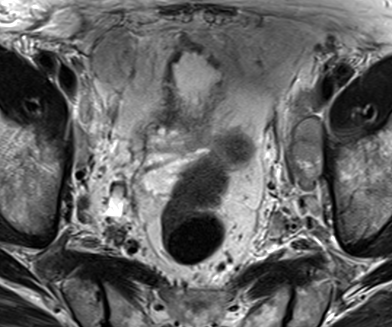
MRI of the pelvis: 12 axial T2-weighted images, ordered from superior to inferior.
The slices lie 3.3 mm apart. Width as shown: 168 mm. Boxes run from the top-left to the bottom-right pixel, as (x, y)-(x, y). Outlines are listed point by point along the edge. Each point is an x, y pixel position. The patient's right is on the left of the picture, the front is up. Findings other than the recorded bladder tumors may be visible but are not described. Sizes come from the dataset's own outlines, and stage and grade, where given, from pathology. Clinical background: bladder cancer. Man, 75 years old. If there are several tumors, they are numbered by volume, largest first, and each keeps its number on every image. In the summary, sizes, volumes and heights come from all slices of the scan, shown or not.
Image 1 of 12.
The slice passes just above the recorded tumor.
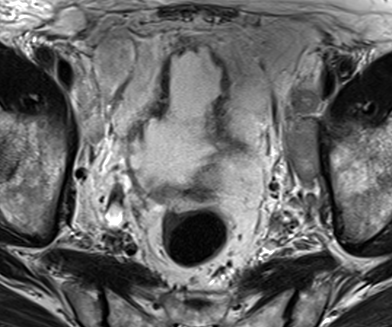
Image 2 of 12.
A bladder tumor is seen; it measures 1.4 x 0.9 cm on this slice. This slice lies above its largest section. Position: bladder tumor box (150, 184)-(181, 203).
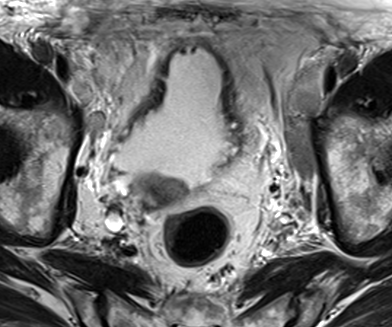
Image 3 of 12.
A bladder tumor measures 2.7 x 1.6 cm in this plane. It is larger on other slices. Position: bladder tumor box (127, 169)-(188, 206).
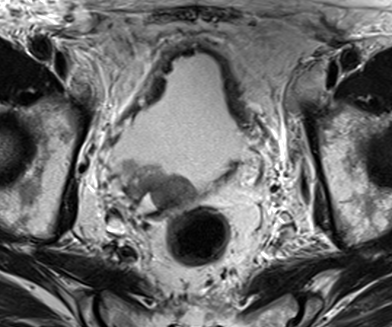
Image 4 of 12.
A bladder tumor measures 3.7 x 2.1 cm in this plane. It is larger on other slices. Position: bladder tumor box (117, 156)-(197, 210).
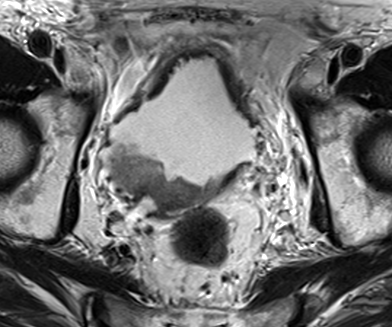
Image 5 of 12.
A bladder tumor is seen mainly to the patient's right of the midline; it measures 5.1 x 2.7 cm on this slice. This slice lies above its largest section. Position: bladder tumor outline (130, 142) (134, 142) (137, 150) (149, 159) (162, 162) (162, 174) (166, 179) (181, 177) (201, 187) (213, 177) (216, 187) (193, 204) (160, 209) (146, 187) (130, 191) (114, 185) (108, 171) (101, 166) (112, 147).
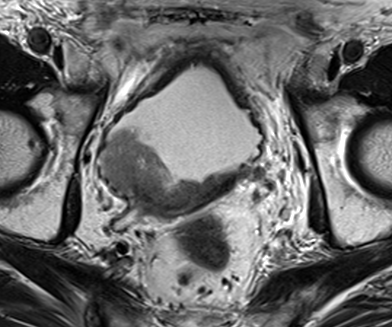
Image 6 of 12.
A bladder tumor is seen; it measures 6.7 x 3.7 cm on this slice. Position: bladder tumor outline (121, 127) (137, 127) (139, 134) (134, 137) (156, 152) (172, 172) (175, 182) (194, 179) (201, 184) (203, 175) (242, 165) (248, 166) (249, 175) (241, 177) (210, 200) (195, 203) (185, 211) (159, 211) (146, 203) (118, 194) (95, 171) (96, 159).
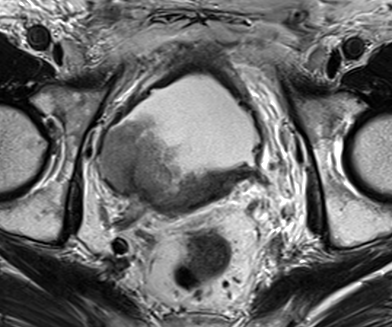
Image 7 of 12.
A bladder tumor measures 7.0 x 4.4 cm in this plane. Position: bladder tumor outline (137, 112) (150, 112) (155, 121) (144, 136) (150, 131) (168, 147) (179, 144) (175, 158) (179, 178) (204, 174) (206, 168) (232, 171) (244, 162) (254, 172) (238, 177) (226, 194) (169, 216) (133, 185) (115, 187) (92, 162) (108, 133).
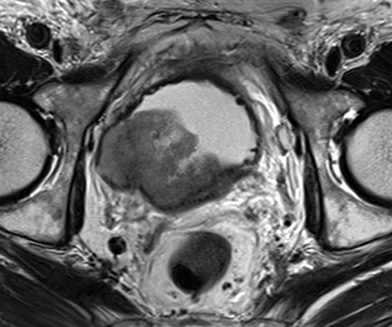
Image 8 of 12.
A bladder tumor measures 6.6 x 4.2 cm in this plane. Position: bladder tumor box (93, 109)-(245, 204).
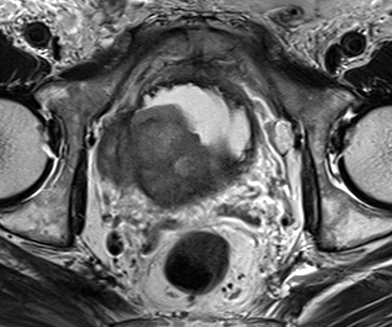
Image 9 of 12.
A bladder tumor is seen; it measures 6.2 x 4.4 cm on this slice. Position: bladder tumor box (96, 103)-(239, 206).
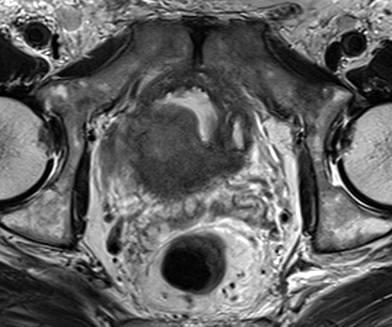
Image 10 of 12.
There is a bladder tumor, 4.9 x 4.0 cm on this image. Position: bladder tumor box (127, 103)-(234, 194).
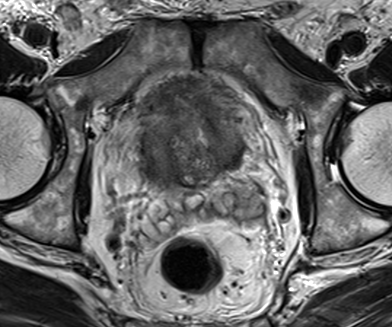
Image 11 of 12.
A bladder tumor measures 3.4 x 2.6 cm in this plane. It is larger on other slices. Position: bladder tumor box (143, 112)-(199, 185).
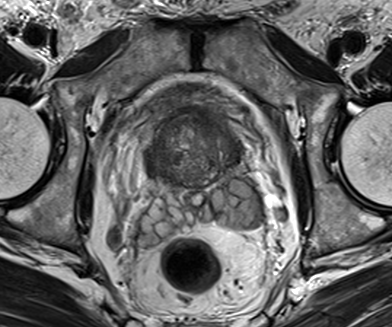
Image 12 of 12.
This image lies below the recorded tumor.
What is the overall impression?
- A single bladder tumor is recorded.
- The tumor: 6.2 x 4.4 x 3.3 cm, about 29 mL; largest cross-section at or near image 9.
- Pathology: muscle-invasive bladder cancer, pT2, high grade.